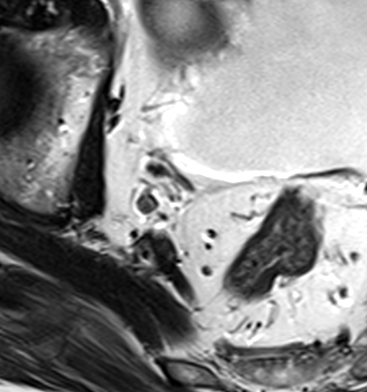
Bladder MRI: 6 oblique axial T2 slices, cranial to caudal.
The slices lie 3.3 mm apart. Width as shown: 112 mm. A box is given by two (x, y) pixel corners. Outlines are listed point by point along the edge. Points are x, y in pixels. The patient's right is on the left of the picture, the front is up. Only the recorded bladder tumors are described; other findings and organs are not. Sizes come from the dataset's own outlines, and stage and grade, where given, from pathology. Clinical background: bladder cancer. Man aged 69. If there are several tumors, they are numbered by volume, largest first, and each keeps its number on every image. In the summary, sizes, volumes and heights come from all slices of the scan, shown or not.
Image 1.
This image lies above the recorded tumor.
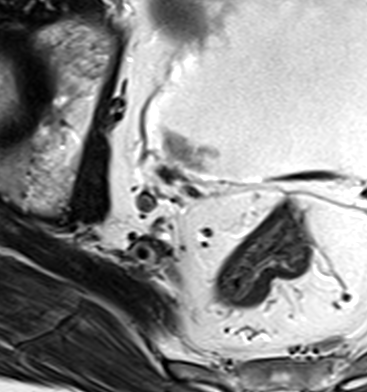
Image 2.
A bladder mass is seen to the patient's right of the midline; it measures 21 x 13 mm on this slice. Position: bladder mass box (158, 125)-(220, 173).
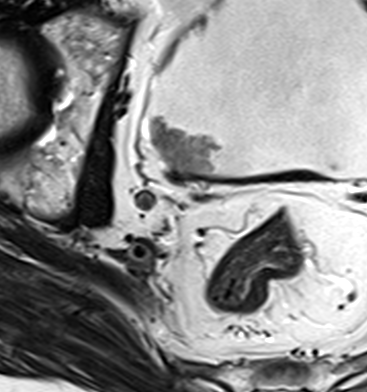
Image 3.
A bladder mass is seen to the patient's right of the midline; it measures 26 x 17 mm on this slice. Position: bladder mass box (147, 117)-(222, 175).
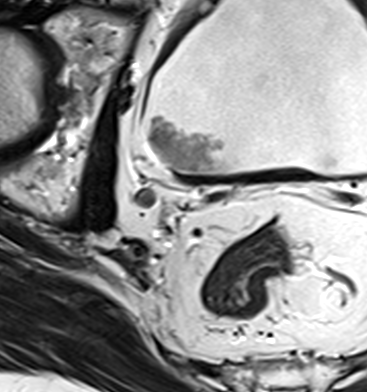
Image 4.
There is a bladder mass on the patient's right, 27 x 17 mm on this image. Position: bladder mass box (147, 115)-(224, 173).
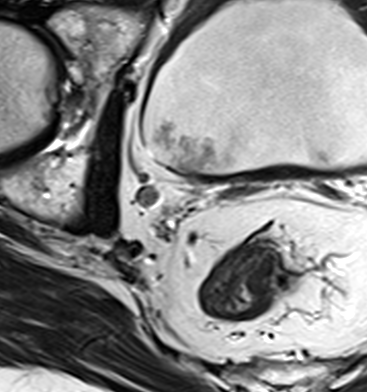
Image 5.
A bladder mass to the patient's right of the midline measures 23 x 15 mm in this plane. Position: bladder mass outline (164, 119) (177, 123) (168, 134) (174, 138) (170, 146) (174, 156) (183, 154) (179, 144) (183, 136) (197, 140) (197, 156) (207, 136) (217, 166) (207, 162) (201, 170) (174, 170) (172, 164) (179, 160) (168, 154) (162, 140) (154, 142) (154, 131).
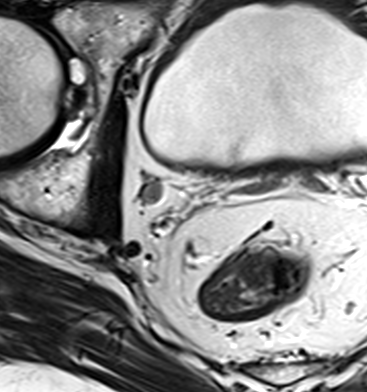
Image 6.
The slice passes just below the recorded tumor.
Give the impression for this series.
- A single bladder tumor is recorded.
- The tumor: 27 x 17 x 13 mm to the patient's right of the midline, about 3 mL; largest cross-section at or near image 4.
- Pathology recorded a low-grade, non-muscle-invasive tumor (pTa).